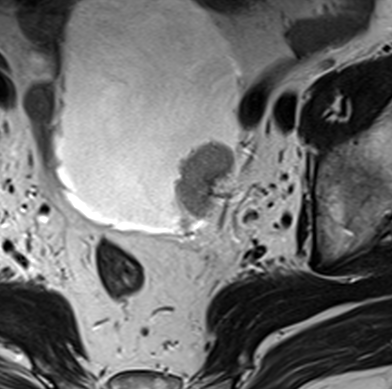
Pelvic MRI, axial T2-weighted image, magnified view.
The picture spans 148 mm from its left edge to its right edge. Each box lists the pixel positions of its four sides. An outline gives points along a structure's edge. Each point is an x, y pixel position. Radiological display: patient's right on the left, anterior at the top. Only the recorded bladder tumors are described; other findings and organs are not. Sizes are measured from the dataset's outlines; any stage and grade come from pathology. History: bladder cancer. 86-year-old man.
Findings: A mass is seen on the patient's left; it measures 39 x 19 mm on this slice.
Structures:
- Mass: outline (204, 139) (230, 144) (233, 159) (213, 190) (204, 217) (199, 217) (188, 231) (180, 231) (177, 230) (177, 164)
On pathology this was non-muscle-invasive (T1, invading subepithelial connective tissue) and high grade.